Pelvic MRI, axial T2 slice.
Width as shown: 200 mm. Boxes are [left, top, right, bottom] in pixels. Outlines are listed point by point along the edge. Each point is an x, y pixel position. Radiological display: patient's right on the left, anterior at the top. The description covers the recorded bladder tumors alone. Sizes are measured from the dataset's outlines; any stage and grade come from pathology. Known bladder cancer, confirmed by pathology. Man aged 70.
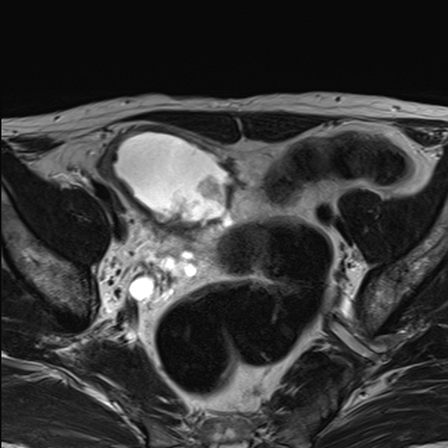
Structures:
- Tumor area 1: box [151, 174, 223, 226]
- Tumor area 2: box [196, 175, 226, 205]
There are two recorded tumor areas on this image, sized in this plane. Area 1: 35 x 22 mm, larger on other slices. Area 2: 16 x 11 mm. Some of the recorded areas overlap.
Pathology, the same for each: non-muscle-invasive, pTa, high grade.